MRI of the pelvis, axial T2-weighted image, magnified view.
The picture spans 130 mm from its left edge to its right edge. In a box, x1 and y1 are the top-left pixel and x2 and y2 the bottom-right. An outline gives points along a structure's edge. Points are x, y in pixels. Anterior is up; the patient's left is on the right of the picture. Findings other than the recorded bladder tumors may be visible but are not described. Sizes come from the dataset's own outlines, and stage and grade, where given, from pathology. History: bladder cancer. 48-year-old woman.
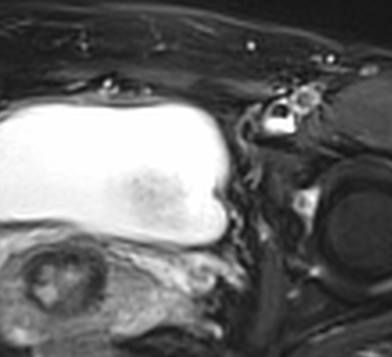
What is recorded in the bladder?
There is a bladder tumor to the patient's left of the midline, 37 x 22 mm on this image.
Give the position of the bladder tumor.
Box x1=100 y1=168 x2=203 y2=235.
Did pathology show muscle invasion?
Pathology result: pT2, invading muscle; high grade.